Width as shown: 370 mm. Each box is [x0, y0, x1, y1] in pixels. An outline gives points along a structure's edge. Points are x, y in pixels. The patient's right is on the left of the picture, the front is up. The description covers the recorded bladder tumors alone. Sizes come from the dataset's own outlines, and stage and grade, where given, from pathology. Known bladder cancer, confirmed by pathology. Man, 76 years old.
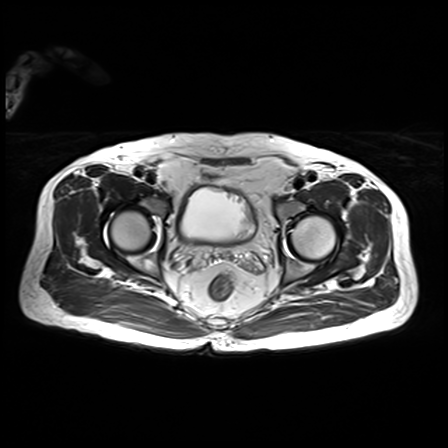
Bladder MRI, T2-weighted axial section, whole slice.
A tumor is seen on the patient's left; it measures 33 x 11 mm on this slice. Its largest section is on another slice.
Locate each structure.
The tumor lies at outline 227,193 234,193 235,195 238,195 241,198 242,198 247,203 248,203 248,206 254,216 254,221 247,214 242,213 242,206 244,205 244,200 242,199 238,200 235,196 230,196 228,198 226,198 226,195.